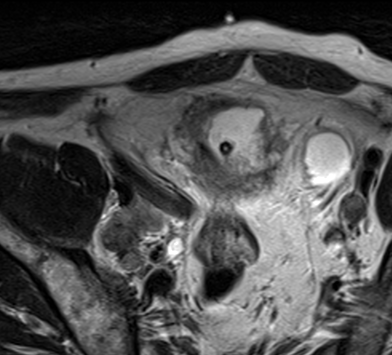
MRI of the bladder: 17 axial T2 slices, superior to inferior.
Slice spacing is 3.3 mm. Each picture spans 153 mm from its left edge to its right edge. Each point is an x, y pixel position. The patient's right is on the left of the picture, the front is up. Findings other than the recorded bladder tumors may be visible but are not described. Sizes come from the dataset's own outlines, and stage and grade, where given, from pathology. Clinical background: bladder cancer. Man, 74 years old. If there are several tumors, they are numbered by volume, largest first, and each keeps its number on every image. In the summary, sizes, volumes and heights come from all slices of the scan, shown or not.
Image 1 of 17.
This image lies above the recorded tumors.
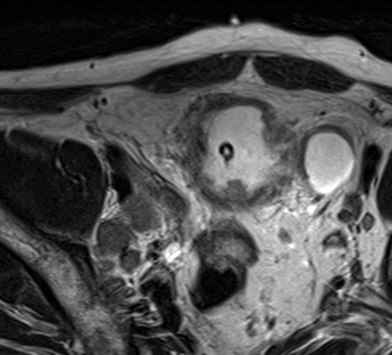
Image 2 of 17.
Tumor 1 at (232, 190): 1.4 x 0.9 cm, largest section on another slice.
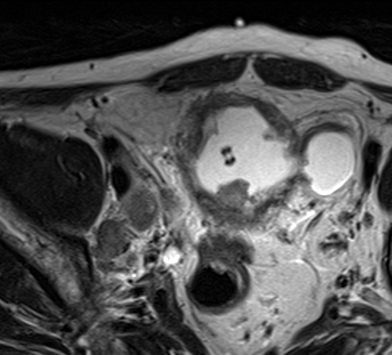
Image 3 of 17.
Tumor 1 at (232, 195): 1.6 x 1.1 cm, above its largest section.
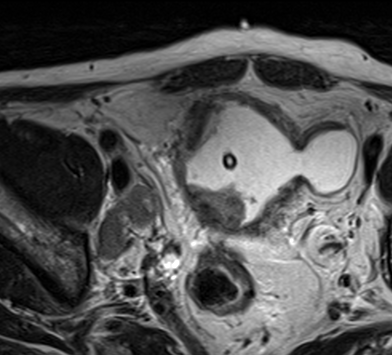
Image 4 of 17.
Tumor 1 at (224, 202): 2.7 x 1.4 cm, larger on other slices.
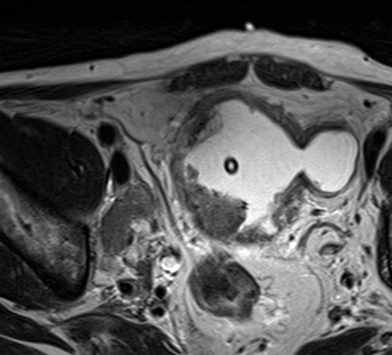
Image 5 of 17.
Tumor 1 at (213, 211): 3.3 x 2.2 cm.
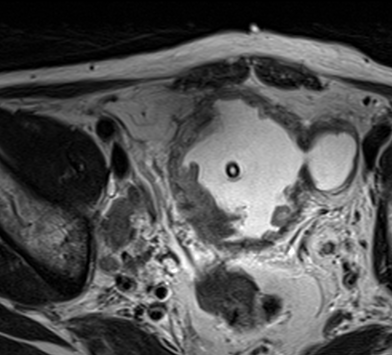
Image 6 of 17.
There are three recorded tumor areas on this image, sized in this plane. Tumor 1 (largest area) at (210, 218): 3.3 x 1.8 cm. Tumor 1 (smaller area) at (280, 214): 10 x 8 mm. Tumor 1 (smaller area) at (269, 235): 7 x 4 mm.
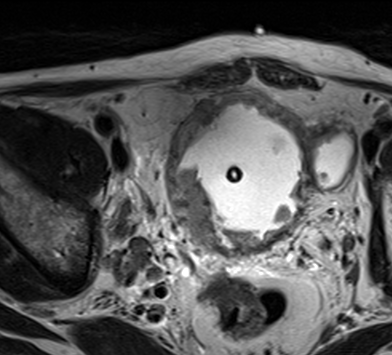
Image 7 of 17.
Tumor 1 at (187, 194): 4.9 x 3.4 cm.
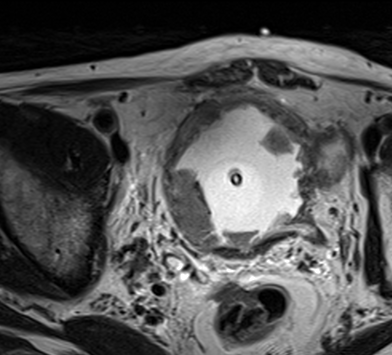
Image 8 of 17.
Three tumor areas are recorded; sizes are in this plane. Tumor 1 (larger area) at (189, 206): 4.6 x 2.5 cm. Tumor 1 (smaller area) at (282, 219): 1.5 x 0.5 cm. Tumor 3 at (274, 141): 1.3 x 1.1 cm.
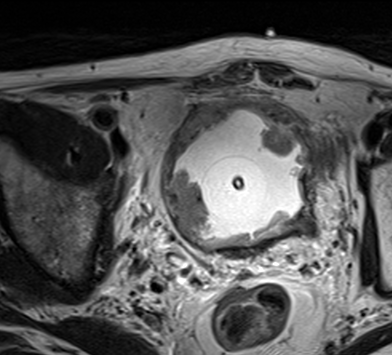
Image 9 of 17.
There are two recorded tumor areas on this image, sized in this plane. Tumor 1 at (186, 200): 5.2 x 2.7 cm. Tumor 3 at (278, 138): 1.5 x 1.4 cm.
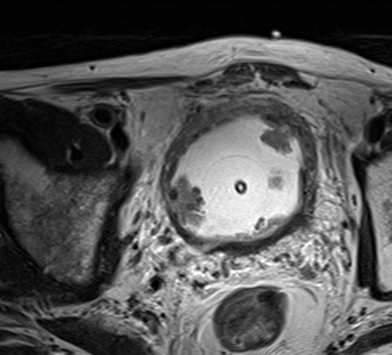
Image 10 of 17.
There are two recorded tumor areas on this image, sized in this plane. Tumor 1 at (184, 198): 4.9 x 2.5 cm. Tumor 3 at (277, 138): 1.4 x 1.2 cm.
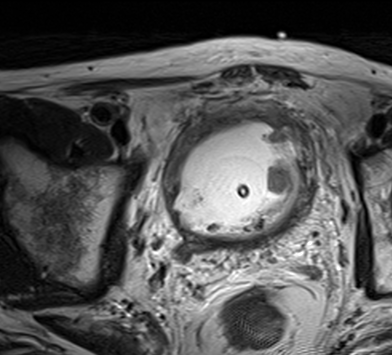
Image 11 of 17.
There are two recorded tumor areas on this image, sized in this plane. Tumor 2 at (278, 176): 1.4 x 1.1 cm, above its largest section. Tumor 3 at (275, 136): 1.3 x 0.7 cm, below its largest section.
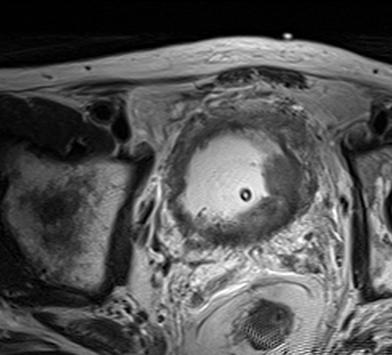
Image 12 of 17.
Tumor 2 at (280, 174): 1.9 x 1.5 cm, largest section on another slice.
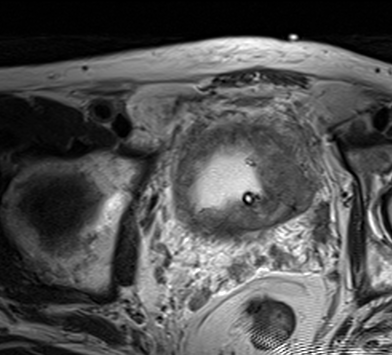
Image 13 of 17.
Tumor 2 at (288, 181): 2.5 x 1.6 cm to the patient's left of the midline.
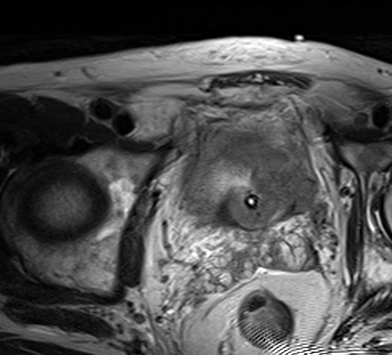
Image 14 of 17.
Tumor 2 at (282, 178): 3.0 x 2.1 cm to the patient's left of the midline.
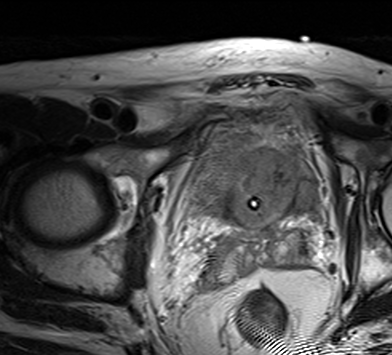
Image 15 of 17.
Tumor 2 at (274, 174): 3.5 x 2.1 cm.
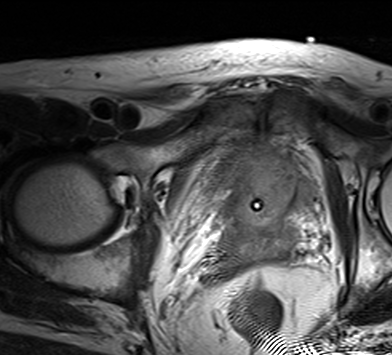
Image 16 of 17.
Tumor 2 at (278, 179): 3.5 x 1.9 cm.
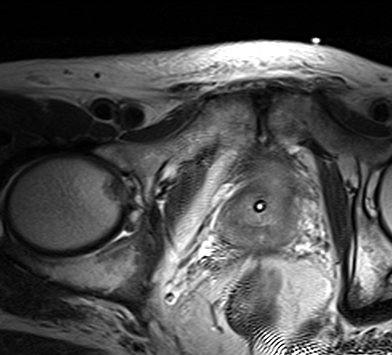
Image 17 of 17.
This image lies below the recorded tumors.
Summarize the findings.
There are three recorded bladder tumors. Tumor 1: 4.9 x 3.4 x 3.0 cm, about 11 mL, pT1 high grade on pathology; largest cross-section at or near image 7. Tumor 2: 3.5 x 2.1 x 2.0 cm, about 6 mL, pT4 high grade on pathology; largest cross-section at or near image 15. Tumor 3: 1.5 x 1.4 x 1.3 cm, pT1 high grade on pathology; largest cross-section at or near image 9.